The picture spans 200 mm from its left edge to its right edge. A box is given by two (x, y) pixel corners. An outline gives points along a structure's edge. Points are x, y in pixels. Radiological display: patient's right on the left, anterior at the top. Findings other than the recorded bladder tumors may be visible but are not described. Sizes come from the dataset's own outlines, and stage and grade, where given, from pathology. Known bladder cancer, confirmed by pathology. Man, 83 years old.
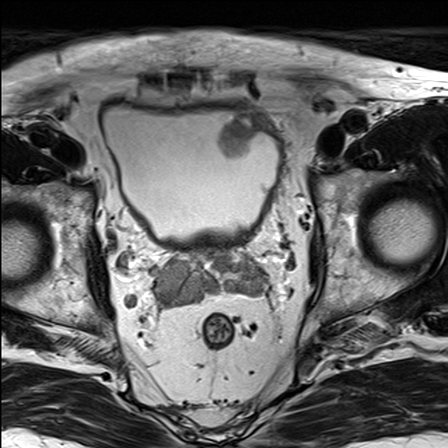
Bladder MRI, axial T2-weighted image, whole slice.
A mass is seen; it measures 2.0 x 1.7 cm on this slice.
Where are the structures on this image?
The mass lies at outline (234, 118) (256, 129) (256, 133) (248, 142) (248, 153) (240, 158) (223, 157) (217, 147) (217, 136) (221, 128).